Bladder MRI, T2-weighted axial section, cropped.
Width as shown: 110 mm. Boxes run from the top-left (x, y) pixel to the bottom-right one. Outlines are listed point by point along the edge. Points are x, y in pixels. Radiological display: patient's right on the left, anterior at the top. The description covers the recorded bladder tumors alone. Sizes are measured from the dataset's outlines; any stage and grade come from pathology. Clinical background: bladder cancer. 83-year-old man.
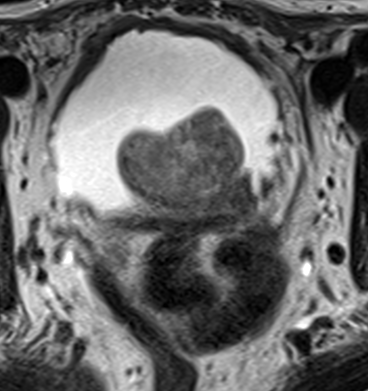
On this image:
- Bladder tumor: outline 250,166 250,183 254,193 252,212 241,216 189,218 193,204 210,199 233,187
There is a bladder tumor, 2.5 x 1.4 cm on this image.
Pathology result: pTa, non-invasive papillary carcinoma; low grade.